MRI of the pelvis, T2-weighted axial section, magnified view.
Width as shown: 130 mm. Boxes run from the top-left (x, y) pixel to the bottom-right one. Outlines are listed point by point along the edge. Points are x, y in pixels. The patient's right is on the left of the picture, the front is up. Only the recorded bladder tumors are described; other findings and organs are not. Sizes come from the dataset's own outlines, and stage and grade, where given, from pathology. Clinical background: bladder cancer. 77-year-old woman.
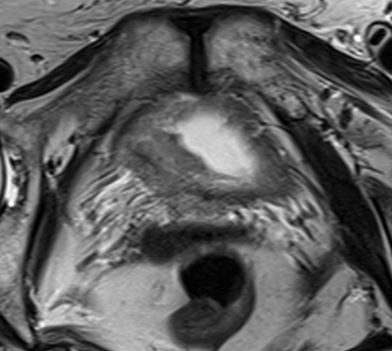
A bladder tumor is seen; it measures 4.4 x 2.3 cm on this slice.
The bladder tumor is seen at box (113, 124) to (240, 193).
On pathology this was muscle-invasive (T2, invading muscle) and high grade.